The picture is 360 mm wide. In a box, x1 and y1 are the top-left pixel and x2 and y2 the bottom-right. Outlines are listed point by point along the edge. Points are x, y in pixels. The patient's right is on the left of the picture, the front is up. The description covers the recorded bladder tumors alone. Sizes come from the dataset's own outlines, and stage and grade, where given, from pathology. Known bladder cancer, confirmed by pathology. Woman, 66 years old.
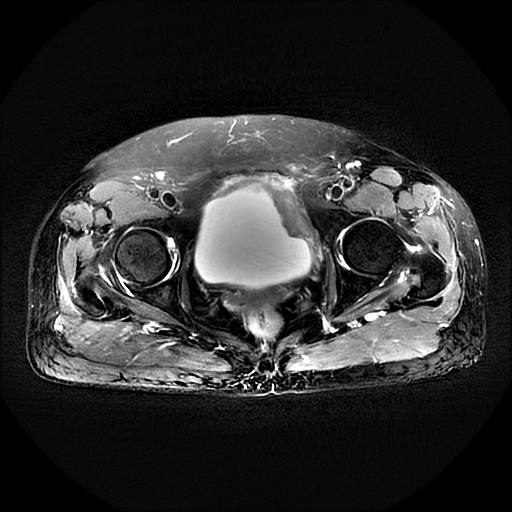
MRI of the bladder, axial T2-weighted image.
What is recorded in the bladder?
A mass is seen to the patient's left of the midline; it measures 4.3 x 2.5 cm on this slice.
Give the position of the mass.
Outline 272,191 289,191 295,195 296,203 311,222 314,235 296,233 293,237 287,236 280,214 272,207.
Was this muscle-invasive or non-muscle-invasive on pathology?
Pathology: muscle-invasive bladder cancer, pT2, high grade.